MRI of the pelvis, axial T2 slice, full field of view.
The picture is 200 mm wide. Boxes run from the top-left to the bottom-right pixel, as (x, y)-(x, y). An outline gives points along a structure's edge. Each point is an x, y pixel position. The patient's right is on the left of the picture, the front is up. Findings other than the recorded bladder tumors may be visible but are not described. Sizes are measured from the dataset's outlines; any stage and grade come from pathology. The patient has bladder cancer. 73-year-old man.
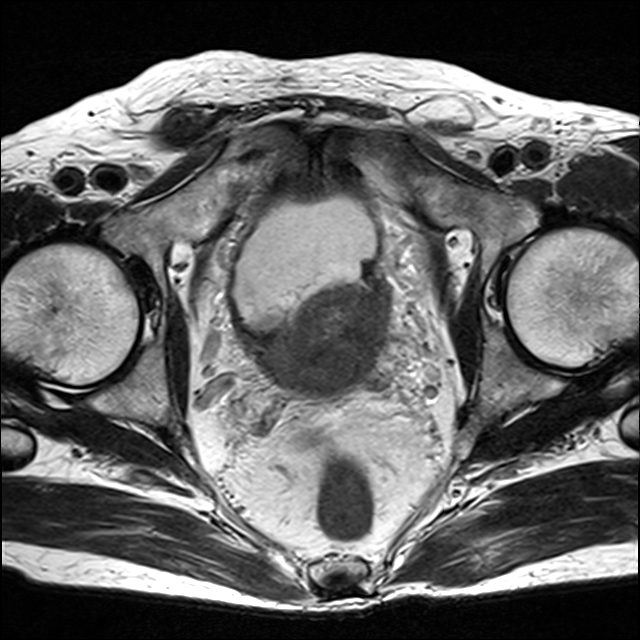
A bladder tumor is seen; it measures 50 x 32 mm on this slice.
Positions:
- Bladder tumor: box (245, 281)-(392, 398)
Pathology: muscle-invasive bladder cancer, pT3, high grade.